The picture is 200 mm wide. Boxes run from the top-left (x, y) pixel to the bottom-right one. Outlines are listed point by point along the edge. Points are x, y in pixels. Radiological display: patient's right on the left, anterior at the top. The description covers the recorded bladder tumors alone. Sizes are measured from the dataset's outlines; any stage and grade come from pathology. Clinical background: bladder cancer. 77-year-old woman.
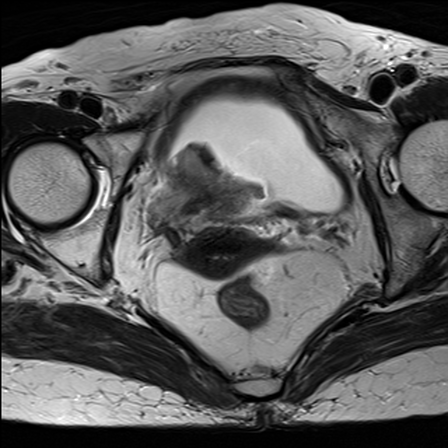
Pelvic MRI, axial T2-weighted image, whole slice.
A tumor measures 4.5 x 2.5 cm in this plane.
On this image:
- Tumor: outline 188,142 209,143 212,154 230,172 262,184 265,198 254,200 238,214 231,213 223,199 207,186 196,185 178,171 174,156
Recorded pathology: muscle-invasive, T2.